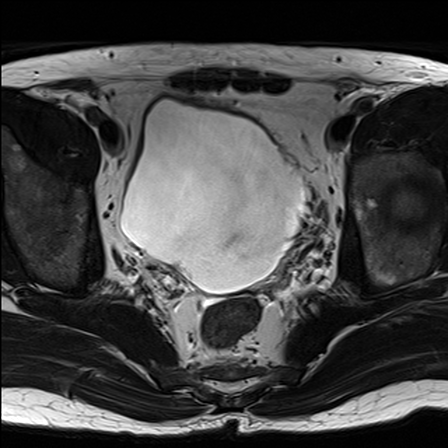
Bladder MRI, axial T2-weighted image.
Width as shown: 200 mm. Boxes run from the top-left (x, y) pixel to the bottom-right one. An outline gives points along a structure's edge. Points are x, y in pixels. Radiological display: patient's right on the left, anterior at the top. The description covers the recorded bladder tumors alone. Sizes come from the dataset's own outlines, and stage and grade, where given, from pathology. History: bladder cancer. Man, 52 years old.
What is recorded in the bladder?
A mass is seen on the patient's right; it measures 13 x 5 mm on this slice. This slice lies above its largest section.
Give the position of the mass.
Outline 171,262 182,262 182,265 185,266 184,269 191,275 191,280 182,270 178,270 171,265.